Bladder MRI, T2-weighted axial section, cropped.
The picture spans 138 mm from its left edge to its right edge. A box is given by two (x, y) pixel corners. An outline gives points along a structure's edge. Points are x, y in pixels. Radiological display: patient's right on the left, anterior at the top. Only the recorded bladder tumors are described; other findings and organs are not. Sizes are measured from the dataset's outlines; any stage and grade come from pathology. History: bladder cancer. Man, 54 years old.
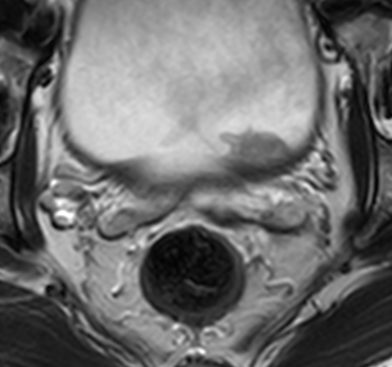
There is a mass on the patient's left, 2.6 x 1.6 cm on this image.
The mass lies at outline (228, 129) (248, 129) (276, 136) (288, 143) (285, 158) (256, 168) (225, 170) (218, 158) (226, 145) (221, 131).
Pathology recorded a low-grade, non-muscle-invasive tumor (pTa).